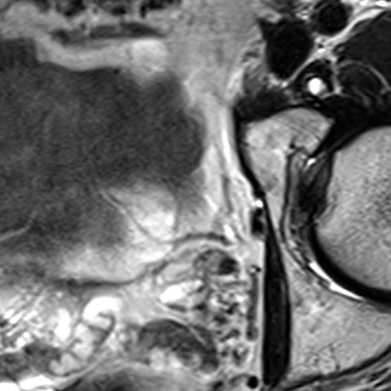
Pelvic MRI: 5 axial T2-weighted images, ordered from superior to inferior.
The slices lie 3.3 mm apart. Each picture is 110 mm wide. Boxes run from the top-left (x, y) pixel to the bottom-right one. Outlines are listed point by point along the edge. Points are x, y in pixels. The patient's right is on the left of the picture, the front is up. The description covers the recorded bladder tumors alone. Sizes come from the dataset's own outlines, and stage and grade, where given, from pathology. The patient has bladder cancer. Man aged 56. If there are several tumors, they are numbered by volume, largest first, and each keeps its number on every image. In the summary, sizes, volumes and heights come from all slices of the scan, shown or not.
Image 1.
The slice passes just above the recorded tumor.
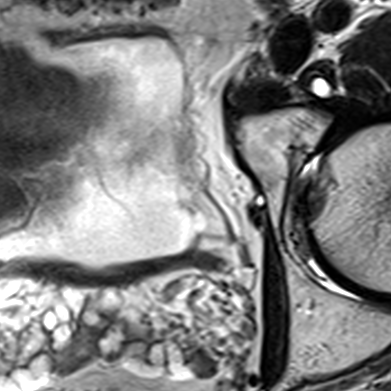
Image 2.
A tumor on the patient's left measures 3 x 2 mm in this plane. It is larger on other slices. Position: tumor box (187, 207) to (195, 215).
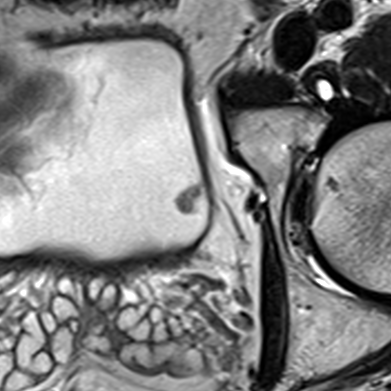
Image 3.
A tumor is seen to the patient's left of the midline; it measures 12 x 9 mm on this slice. Position: tumor box (172, 178) to (204, 215).
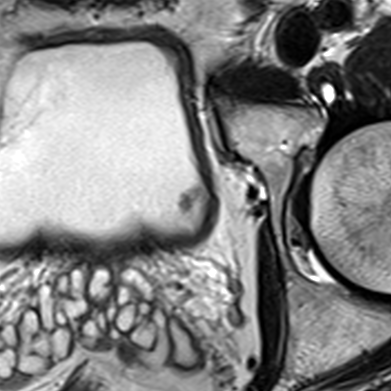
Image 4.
A tumor is seen on the patient's left; it measures 11 x 7 mm on this slice. Position: tumor box (176, 183) to (208, 215).
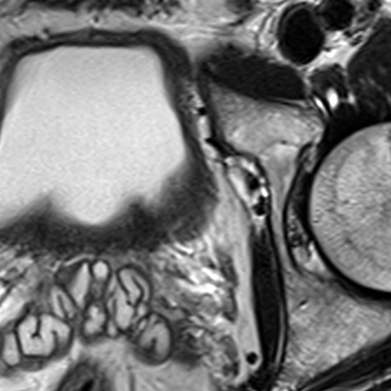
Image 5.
This image lies below the recorded tumor.
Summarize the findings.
- A single bladder tumor is recorded.
- The tumor: 12 x 9 mm to the patient's left of the midline; largest cross-section at or near image 3.
- Recorded pathology: non-muscle-invasive, Ta.